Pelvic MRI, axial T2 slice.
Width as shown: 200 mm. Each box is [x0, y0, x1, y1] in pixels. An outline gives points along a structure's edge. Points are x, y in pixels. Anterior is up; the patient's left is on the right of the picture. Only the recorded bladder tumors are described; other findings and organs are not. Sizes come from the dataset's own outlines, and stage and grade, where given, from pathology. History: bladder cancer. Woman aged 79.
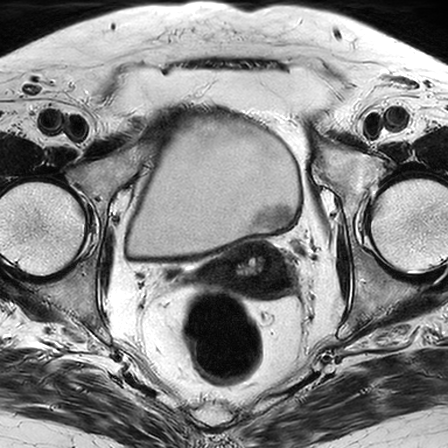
There is a tumor to the patient's left of the midline, 23 x 13 mm on this image.
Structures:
- Tumor: outline 272,203 288,204 294,211 291,222 277,230 249,230 247,224 252,216
Pathology result: pTa, non-invasive papillary carcinoma; low grade.